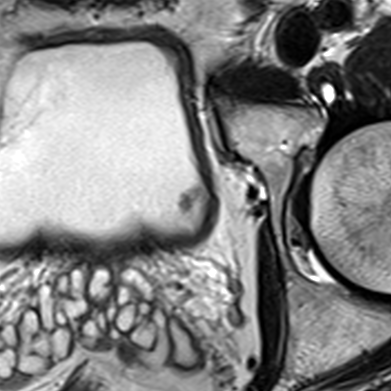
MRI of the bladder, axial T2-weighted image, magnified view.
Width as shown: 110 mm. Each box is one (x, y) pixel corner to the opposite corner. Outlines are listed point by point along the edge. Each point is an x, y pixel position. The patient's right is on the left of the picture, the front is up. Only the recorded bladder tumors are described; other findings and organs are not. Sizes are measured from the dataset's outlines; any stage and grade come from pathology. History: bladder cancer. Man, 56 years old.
A mass to the patient's left of the midline measures 11 x 7 mm in this plane.
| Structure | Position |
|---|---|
| mass | box (176, 183) to (208, 215) |
On pathology this was non-muscle-invasive (Ta, non-invasive papillary carcinoma) and low grade.